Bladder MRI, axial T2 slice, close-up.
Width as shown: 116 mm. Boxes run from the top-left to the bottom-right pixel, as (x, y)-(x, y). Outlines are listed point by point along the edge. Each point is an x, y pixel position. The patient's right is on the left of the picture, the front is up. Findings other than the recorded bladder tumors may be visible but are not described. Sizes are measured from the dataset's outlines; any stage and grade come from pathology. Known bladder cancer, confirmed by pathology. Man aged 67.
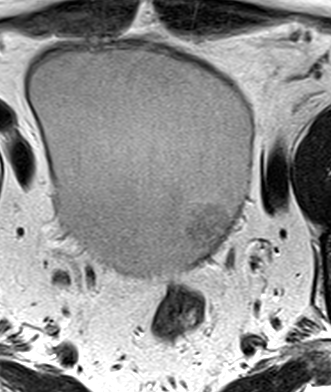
A tumor is seen on the patient's left; it measures 18 x 12 mm on this slice. It is larger on other slices.
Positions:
- Tumor: box (187, 203)-(232, 248)